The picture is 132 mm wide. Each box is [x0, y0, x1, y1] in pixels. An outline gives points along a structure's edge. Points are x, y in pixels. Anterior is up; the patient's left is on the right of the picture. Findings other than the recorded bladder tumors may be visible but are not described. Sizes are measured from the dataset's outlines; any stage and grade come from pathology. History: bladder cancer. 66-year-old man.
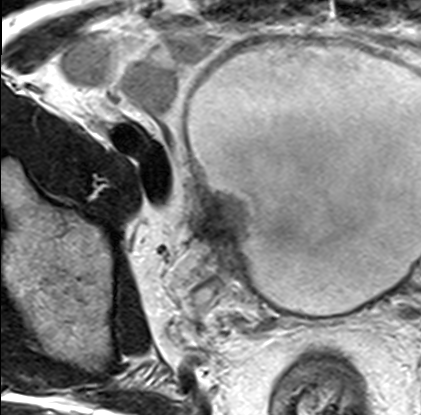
Pelvic MRI, axial T2-weighted image, close-up.
There is a bladder mass to the patient's right of the midline, 4.2 x 1.9 cm on this image.
The bladder mass lies at outline 188,154 199,163 208,190 237,196 250,208 249,230 239,243 249,259 245,275 228,274 195,234 186,195.
Pathology result: pT3, invading perivesical tissue; high grade.